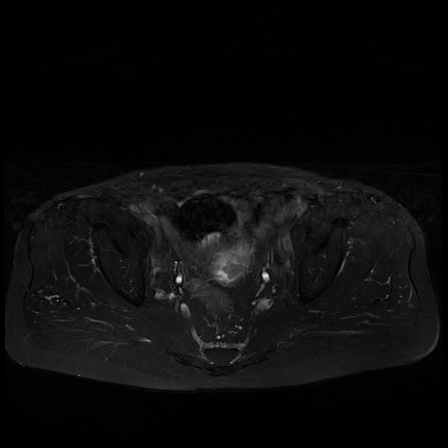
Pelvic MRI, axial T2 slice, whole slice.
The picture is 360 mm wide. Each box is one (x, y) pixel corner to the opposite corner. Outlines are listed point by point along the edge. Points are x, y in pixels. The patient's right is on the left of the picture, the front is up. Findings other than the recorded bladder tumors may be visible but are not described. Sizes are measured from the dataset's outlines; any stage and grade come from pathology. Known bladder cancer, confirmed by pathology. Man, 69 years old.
A tumor is seen; it measures 19 x 14 mm on this slice.
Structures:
- Tumor: outline 232,263 240,263 245,267 246,270 239,270 230,278 224,273 223,267
Pathology result: pT2, invading muscle; high grade.